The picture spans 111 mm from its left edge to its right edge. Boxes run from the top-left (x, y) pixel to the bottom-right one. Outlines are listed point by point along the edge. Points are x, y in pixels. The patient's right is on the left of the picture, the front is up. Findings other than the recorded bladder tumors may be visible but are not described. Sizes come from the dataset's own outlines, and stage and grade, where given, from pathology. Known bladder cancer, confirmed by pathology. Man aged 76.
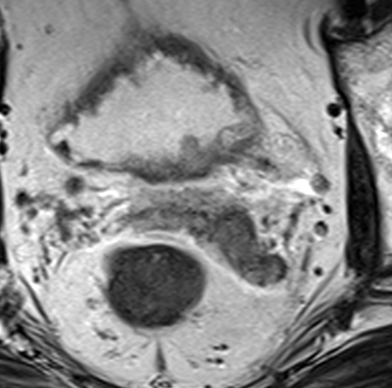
Bladder MRI, axial T2 slice, magnified view.
A tumor measures 10 x 8 mm in this plane.
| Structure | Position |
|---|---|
| tumor | box (179, 135) to (204, 167) |
Pathology: muscle-invasive bladder cancer, pT2, high grade.